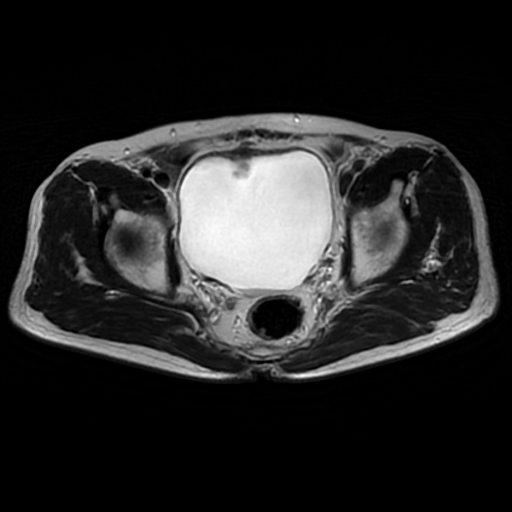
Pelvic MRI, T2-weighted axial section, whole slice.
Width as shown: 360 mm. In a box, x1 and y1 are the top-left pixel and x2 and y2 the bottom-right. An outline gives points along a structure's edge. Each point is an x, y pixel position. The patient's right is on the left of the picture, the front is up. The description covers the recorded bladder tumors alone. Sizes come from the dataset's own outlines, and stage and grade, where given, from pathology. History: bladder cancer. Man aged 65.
A bladder mass measures 16 x 14 mm in this plane. Its largest section is on another slice.
The bladder mass occupies outline 238,159 244,159 248,164 249,167 249,170 247,171 248,178 246,179 238,176 235,177 231,174 235,169 236,170 237,169 240,163.